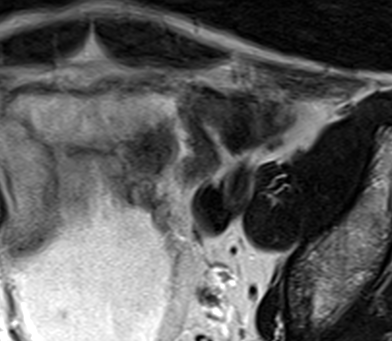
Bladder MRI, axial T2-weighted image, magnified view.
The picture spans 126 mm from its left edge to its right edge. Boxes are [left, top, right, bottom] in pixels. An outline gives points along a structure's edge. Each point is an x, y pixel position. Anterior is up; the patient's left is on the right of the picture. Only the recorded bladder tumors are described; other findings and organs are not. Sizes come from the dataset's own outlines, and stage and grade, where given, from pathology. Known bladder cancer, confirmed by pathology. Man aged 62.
There is a tumor, 2.7 x 1.7 cm on this image.
Positions:
- Tumor: box [109, 157, 168, 232]
On pathology this was muscle-invasive (T2, invading muscle) and high grade.